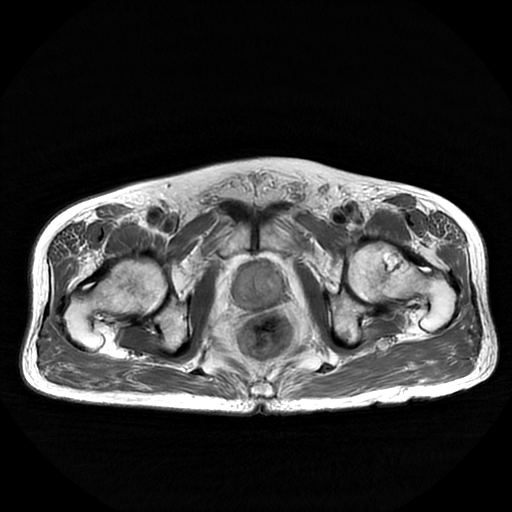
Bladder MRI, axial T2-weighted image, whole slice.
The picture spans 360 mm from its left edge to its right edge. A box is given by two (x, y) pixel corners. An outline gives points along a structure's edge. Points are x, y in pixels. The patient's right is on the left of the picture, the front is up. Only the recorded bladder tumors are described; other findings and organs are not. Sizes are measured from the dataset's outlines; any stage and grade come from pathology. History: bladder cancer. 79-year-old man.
The mass lies at outline (262, 262) (275, 266) (277, 270) (278, 288) (277, 291) (269, 294) (259, 285) (256, 278) (258, 264).
There is a mass, 24 x 17 mm on this image. It is larger on other slices.